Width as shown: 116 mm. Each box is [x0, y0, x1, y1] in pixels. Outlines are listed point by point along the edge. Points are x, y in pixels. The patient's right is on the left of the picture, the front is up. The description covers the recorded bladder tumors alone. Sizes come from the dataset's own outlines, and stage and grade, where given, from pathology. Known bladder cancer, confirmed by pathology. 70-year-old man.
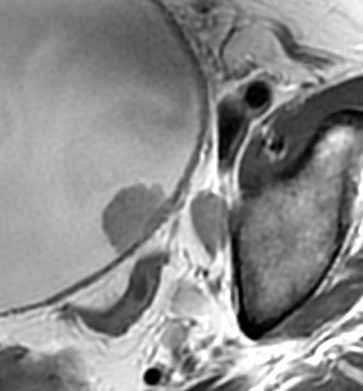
MRI of the pelvis, axial T2 slice, cropped.
A mass is seen to the patient's left of the midline; it measures 25 x 19 mm on this slice.
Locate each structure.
Mass: box [102, 183, 169, 253].
Pathology result: pT1, invading subepithelial connective tissue; high grade.